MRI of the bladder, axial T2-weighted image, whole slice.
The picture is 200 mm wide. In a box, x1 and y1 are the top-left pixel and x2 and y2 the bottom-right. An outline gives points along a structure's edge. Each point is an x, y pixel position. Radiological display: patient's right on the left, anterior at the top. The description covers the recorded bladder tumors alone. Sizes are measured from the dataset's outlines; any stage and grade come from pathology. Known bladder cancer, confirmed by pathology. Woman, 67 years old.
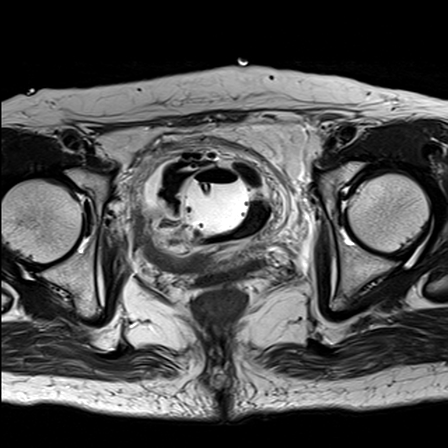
Bladder mass: outline 137,200 156,233 158,247 171,249 184,256 189,255 195,249 216,254 213,266 200,272 170,270 157,266 133,248 130,209.
There is a bladder mass on the patient's right, 46 x 21 mm on this image. It is larger on other slices.